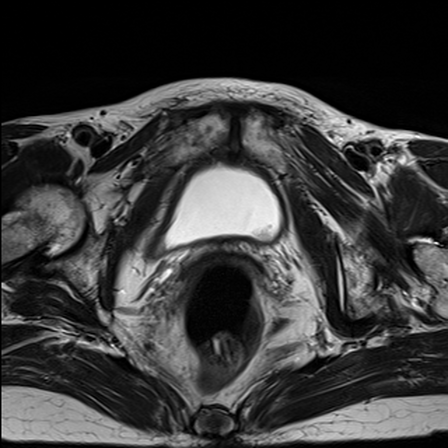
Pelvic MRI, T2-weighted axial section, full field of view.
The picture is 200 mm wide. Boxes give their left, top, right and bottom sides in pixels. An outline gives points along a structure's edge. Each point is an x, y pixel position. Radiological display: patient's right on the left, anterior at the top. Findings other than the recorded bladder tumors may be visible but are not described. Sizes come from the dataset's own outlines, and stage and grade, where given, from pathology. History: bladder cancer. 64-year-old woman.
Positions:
- Mass: box left=251, top=223, right=272, bottom=238
There is a mass on the patient's left, 10 x 8 mm on this image. This slice lies below its largest section.